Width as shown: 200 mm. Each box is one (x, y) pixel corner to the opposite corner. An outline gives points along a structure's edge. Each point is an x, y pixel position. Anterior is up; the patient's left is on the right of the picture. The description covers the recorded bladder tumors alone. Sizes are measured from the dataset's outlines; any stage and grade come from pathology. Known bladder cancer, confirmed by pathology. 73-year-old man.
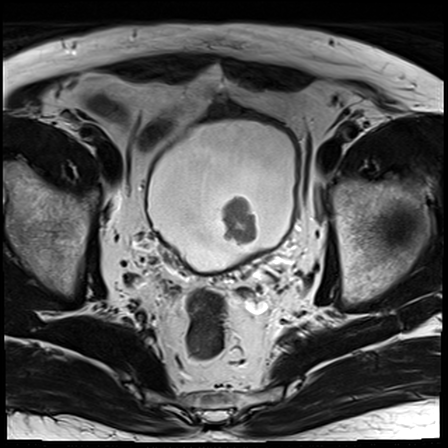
MRI of the bladder, axial T2 slice, whole slice.
The tumor occupies box (221, 195) to (258, 247).
A tumor measures 24 x 17 mm in this plane. Its largest section is on another slice.